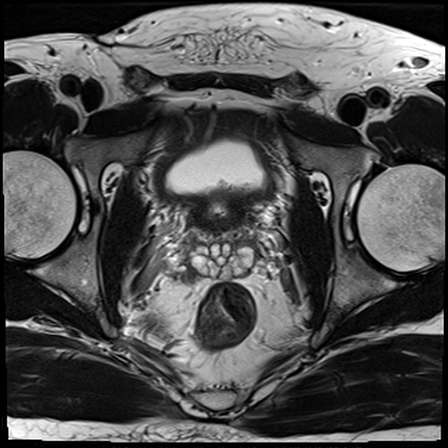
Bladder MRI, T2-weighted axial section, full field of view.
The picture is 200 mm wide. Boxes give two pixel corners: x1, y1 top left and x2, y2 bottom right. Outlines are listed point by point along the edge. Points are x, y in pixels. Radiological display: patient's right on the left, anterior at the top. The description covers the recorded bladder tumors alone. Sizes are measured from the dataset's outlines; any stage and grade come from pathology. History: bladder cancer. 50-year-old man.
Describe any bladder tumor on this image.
A bladder tumor measures 6 x 5 mm in this plane. This slice lies below its largest section.
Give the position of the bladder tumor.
Box x1=216 y1=178 x2=227 y2=188.